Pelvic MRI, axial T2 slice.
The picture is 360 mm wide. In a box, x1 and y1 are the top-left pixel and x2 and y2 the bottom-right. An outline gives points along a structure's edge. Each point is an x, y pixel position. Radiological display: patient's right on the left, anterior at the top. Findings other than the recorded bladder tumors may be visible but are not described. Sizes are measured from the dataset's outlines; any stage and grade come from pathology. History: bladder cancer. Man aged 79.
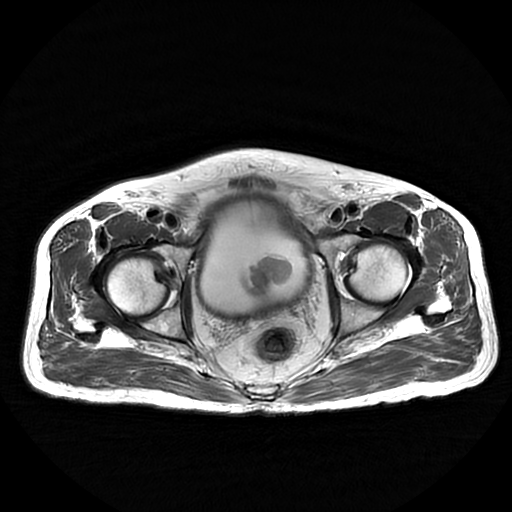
A bladder tumor measures 32 x 28 mm in this plane.
[{"name": "bladder tumor", "at": "box x1=249 y1=254 x2=292 y2=292"}]
Pathology recorded a high-grade, muscle-invasive tumor (pT2).